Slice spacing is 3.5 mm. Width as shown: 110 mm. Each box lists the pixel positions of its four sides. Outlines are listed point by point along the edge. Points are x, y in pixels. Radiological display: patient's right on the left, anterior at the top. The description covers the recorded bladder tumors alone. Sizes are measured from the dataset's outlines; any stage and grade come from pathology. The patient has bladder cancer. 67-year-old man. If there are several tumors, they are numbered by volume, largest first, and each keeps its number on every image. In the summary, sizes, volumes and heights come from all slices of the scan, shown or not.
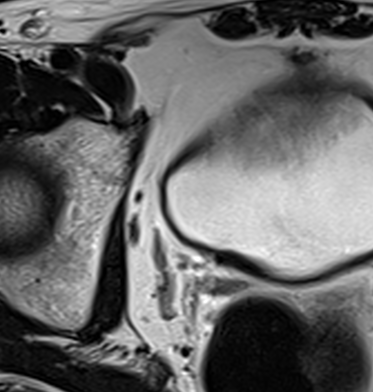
Bladder MRI: 5 axial T2-weighted images, ordered from inferior to superior.
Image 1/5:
The slice passes just below the recorded tumor.
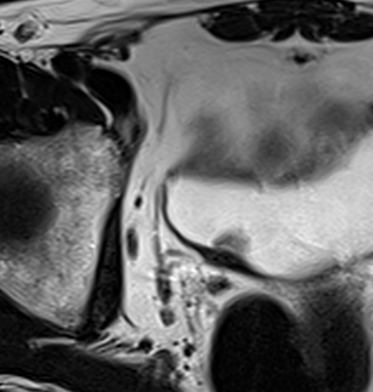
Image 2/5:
A bladder tumor is seen on the patient's right; it measures 14 x 10 mm on this slice. Position: bladder tumor box left=209, top=225, right=251, bottom=255.
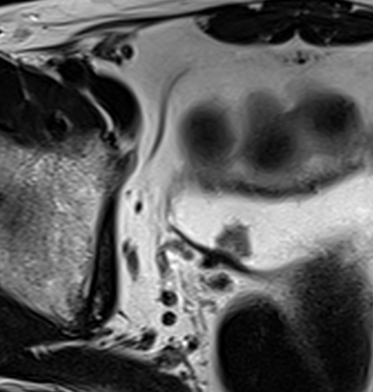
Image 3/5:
There is a bladder tumor on the patient's right, 13 x 11 mm on this image. Position: bladder tumor box left=214, top=218, right=253, bottom=257.
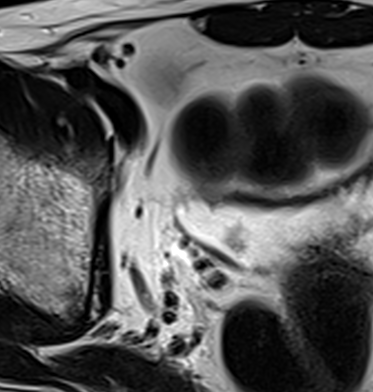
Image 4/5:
A bladder tumor is seen to the patient's right of the midline; it measures 10 x 8 mm on this slice. Its largest section is on another slice. Position: bladder tumor box left=221, top=218, right=244, bottom=251.
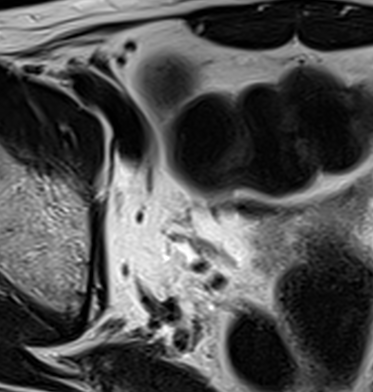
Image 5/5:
This image lies above the recorded tumor.
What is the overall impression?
A single bladder tumor is recorded. The tumor: 13 x 11 mm to the patient's right of the midline; largest cross-section at or near image 3. Pathology recorded a low-grade, non-muscle-invasive tumor (pTa).